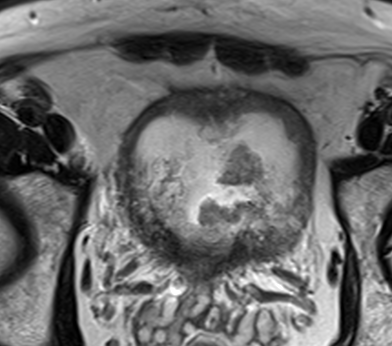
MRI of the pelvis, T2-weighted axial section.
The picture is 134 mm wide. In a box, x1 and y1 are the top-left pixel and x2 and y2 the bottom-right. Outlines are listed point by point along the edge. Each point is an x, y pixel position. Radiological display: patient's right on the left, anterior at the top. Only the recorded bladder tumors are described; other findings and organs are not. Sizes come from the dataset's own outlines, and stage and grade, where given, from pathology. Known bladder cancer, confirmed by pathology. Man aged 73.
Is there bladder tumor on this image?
A tumor is seen; it measures 3.5 x 3.3 cm on this slice.
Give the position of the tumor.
Outline 239,139 261,157 267,170 272,164 277,174 277,199 283,203 283,226 279,230 248,226 226,234 217,226 197,228 197,206 206,197 225,206 236,201 254,201 237,194 236,186 216,183 221,154 232,152.
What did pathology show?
Pathology recorded a high-grade, non-muscle-invasive tumor (pT1).